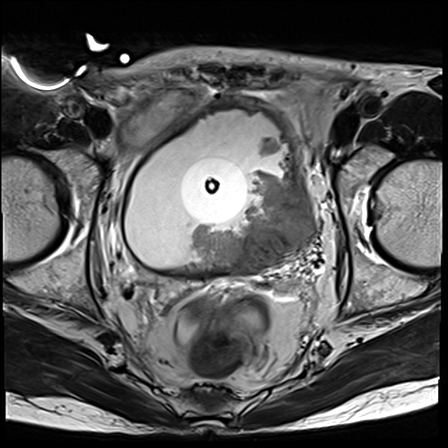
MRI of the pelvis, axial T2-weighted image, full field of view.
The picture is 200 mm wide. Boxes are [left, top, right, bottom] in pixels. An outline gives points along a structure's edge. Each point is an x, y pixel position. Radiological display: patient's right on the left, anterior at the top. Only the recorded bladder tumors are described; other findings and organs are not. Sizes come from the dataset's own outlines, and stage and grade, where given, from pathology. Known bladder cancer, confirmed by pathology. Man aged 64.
Findings: A mass mainly on the patient's left measures 7.8 x 5.1 cm in this plane.
On this image:
- Mass: outline 273,132 291,151 303,154 301,171 317,223 311,242 293,256 254,272 174,269 191,254 189,233 199,224 238,227 244,209 255,200 252,170 282,178 276,167 284,156 283,147 265,157 255,154 258,139
Pathology: muscle-invasive bladder cancer, pT4, high grade.